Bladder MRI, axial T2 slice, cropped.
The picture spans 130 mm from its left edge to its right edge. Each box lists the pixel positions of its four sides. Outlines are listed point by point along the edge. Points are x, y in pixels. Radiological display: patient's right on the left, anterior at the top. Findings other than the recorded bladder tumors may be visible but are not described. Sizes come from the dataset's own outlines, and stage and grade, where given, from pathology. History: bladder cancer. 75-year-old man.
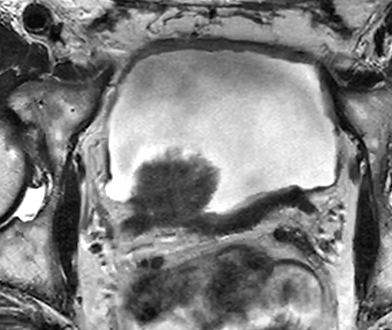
A mass measures 3.3 x 2.4 cm in this plane.
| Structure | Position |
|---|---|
| mass | outline (173, 148) (178, 161) (199, 156) (217, 170) (218, 182) (205, 209) (197, 214) (152, 214) (126, 204) (137, 168) |
Recorded pathology: muscle-invasive, T3.